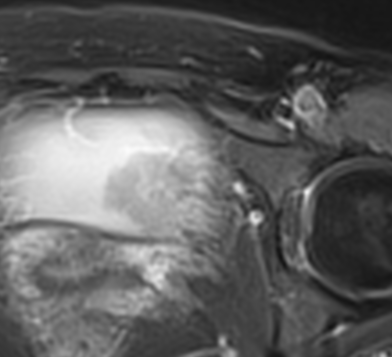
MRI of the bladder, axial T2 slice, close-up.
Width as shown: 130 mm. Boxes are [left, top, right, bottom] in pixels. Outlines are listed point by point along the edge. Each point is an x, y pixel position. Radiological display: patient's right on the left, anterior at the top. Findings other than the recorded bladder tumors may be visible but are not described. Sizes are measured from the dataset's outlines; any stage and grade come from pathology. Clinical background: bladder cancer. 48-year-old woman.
A bladder mass is seen on the patient's left; it measures 37 x 31 mm on this slice.
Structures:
- Bladder mass: box [104, 150, 210, 235]
Recorded pathology: muscle-invasive, T2.